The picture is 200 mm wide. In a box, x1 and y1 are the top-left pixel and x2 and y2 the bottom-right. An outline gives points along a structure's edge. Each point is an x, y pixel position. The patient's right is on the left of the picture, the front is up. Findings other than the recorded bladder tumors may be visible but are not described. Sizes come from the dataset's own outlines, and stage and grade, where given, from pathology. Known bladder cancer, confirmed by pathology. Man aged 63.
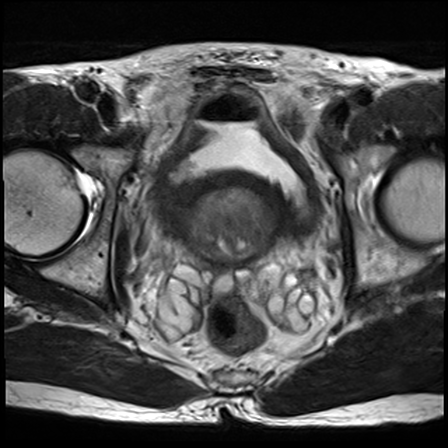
Bladder MRI, axial T2 slice, full field of view.
A bladder tumor to the patient's right of the midline measures 16 x 8 mm in this plane. This slice lies below its largest section.
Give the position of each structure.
Bladder tumor: box x1=164 y1=158 x2=196 y2=184.